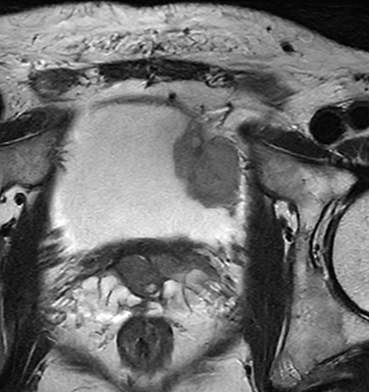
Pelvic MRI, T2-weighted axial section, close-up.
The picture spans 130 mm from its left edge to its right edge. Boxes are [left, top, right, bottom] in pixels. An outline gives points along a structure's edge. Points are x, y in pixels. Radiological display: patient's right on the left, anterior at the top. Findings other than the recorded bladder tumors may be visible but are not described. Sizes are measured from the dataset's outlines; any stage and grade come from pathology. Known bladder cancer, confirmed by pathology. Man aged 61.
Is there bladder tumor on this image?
A bladder tumor is seen on the patient's left; it measures 33 x 24 mm on this slice.
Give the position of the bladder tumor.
Box [171, 121, 239, 209].
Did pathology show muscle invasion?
Pathology: muscle-invasive bladder cancer, pT3, high grade.